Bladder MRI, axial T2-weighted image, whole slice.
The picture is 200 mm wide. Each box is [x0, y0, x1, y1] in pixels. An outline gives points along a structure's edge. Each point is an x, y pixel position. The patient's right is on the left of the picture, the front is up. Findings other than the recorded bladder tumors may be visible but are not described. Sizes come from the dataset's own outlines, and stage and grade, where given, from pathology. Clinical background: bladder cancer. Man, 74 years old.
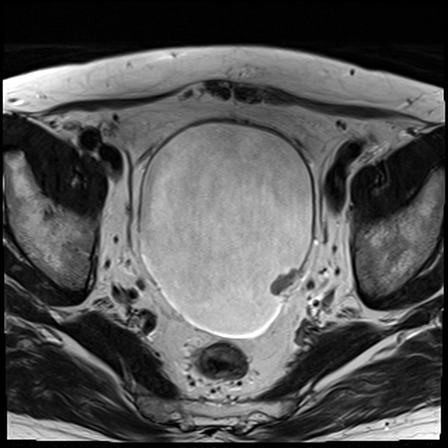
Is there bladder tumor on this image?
There is a bladder tumor on the patient's left, 1.7 x 0.8 cm on this image.
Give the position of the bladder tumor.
Outline 291,268 296,268 298,270 294,276 293,283 283,289 279,294 272,294 270,293 272,282 279,275 287,273.
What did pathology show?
Recorded pathology: muscle-invasive, T3.